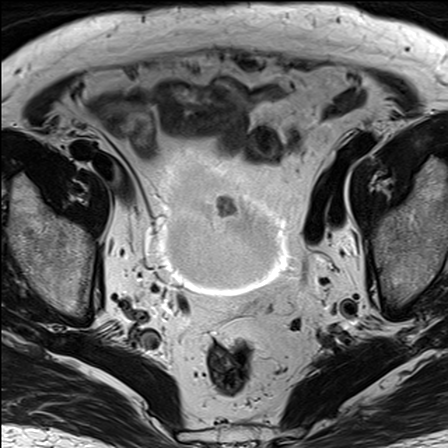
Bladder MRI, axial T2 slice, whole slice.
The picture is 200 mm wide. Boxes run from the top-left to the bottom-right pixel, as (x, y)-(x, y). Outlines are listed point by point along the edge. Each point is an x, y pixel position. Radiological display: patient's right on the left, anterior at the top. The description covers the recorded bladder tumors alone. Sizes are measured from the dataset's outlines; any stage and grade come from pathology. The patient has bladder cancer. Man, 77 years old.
There is a mass, 12 x 11 mm on this image.
The mass lies at outline (223, 193) (231, 196) (233, 202) (238, 206) (235, 216) (217, 214) (217, 200).
Pathology recorded a high-grade, non-muscle-invasive tumor (pTa).